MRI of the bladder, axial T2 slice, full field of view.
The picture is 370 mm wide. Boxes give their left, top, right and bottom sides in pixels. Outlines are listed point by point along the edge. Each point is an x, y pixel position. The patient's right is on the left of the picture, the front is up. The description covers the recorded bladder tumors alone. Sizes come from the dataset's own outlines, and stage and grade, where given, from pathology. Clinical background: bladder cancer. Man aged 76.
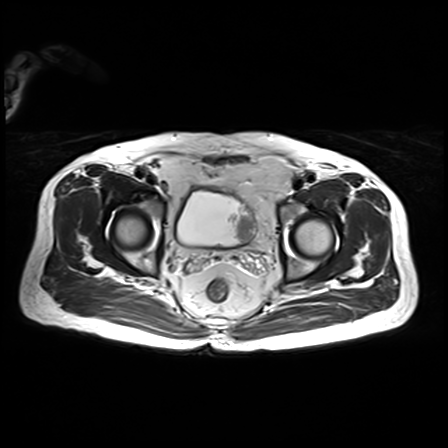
There is a mass on the patient's left, 34 x 24 mm on this image.
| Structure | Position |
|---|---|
| mass | box left=227, top=203, right=255, bottom=243 |
Pathology result: pTa, non-invasive papillary carcinoma; low grade.